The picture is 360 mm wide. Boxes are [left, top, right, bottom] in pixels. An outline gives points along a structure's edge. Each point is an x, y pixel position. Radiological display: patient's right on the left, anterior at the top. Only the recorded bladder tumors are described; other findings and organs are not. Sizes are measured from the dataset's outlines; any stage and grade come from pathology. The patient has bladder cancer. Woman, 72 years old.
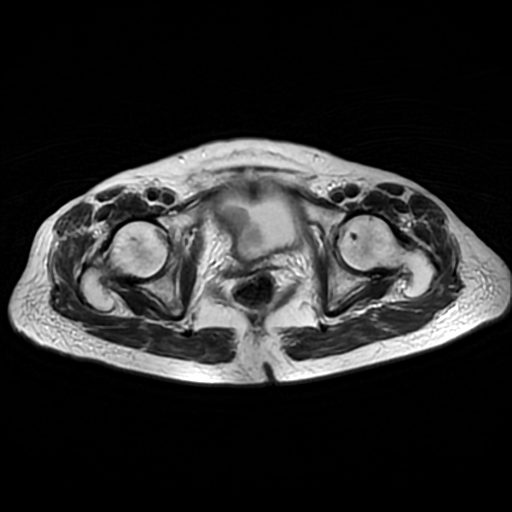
Pelvic MRI, axial T2-weighted image, full field of view.
A bladder tumor is seen; it measures 4.1 x 2.7 cm on this slice. Its largest section is on another slice.
The bladder tumor is seen at outline 225,205 244,208 249,216 250,224 252,225 254,222 258,224 260,246 249,246 243,252 238,252 237,238 229,224 226,223 224,233 214,224 214,218 218,213 217,209 221,209.